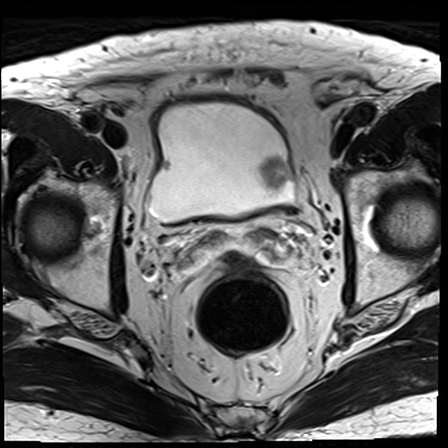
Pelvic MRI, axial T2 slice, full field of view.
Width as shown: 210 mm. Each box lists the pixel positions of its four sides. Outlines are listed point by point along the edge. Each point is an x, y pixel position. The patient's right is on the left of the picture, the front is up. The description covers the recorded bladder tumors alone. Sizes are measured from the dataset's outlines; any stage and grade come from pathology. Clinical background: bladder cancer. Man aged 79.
Findings: There are two recorded tumor areas on this image, sized in this plane. Area 1: 2.0 x 1.8 cm on the patient's left. Area 2: 5 x 4 mm on the patient's right.
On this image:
- Tumor area 1: box left=255, top=155, right=294, bottom=192
- Tumor area 2: box left=162, top=160, right=171, bottom=168
Pathology, the same for each: non-muscle-invasive, pTa, low grade.